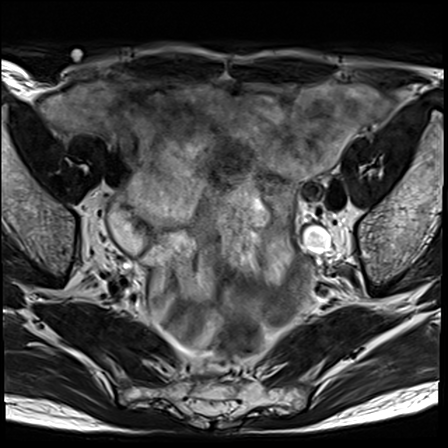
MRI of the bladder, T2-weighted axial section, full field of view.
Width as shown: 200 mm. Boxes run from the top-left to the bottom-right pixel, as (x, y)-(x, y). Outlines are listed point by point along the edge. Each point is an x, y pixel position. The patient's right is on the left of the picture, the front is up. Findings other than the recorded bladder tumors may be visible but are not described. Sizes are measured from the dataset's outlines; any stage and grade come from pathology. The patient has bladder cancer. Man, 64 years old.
The bladder mass occupies box (259, 172)-(294, 255).
There is a bladder mass to the patient's left of the midline, 38 x 17 mm on this image. Its largest section is on another slice.